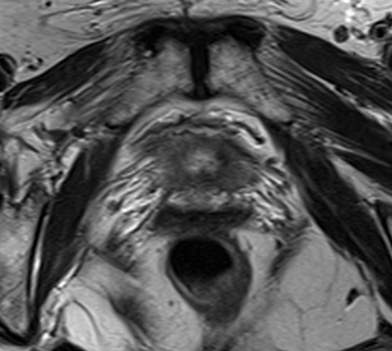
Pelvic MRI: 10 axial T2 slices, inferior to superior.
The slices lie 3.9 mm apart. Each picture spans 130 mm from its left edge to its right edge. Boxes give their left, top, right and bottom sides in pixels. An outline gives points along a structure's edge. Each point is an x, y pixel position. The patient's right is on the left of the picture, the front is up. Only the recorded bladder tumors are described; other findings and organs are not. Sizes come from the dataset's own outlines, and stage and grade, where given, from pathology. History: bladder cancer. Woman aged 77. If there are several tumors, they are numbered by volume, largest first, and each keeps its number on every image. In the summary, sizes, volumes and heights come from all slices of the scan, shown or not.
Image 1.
This image lies below the recorded tumor.
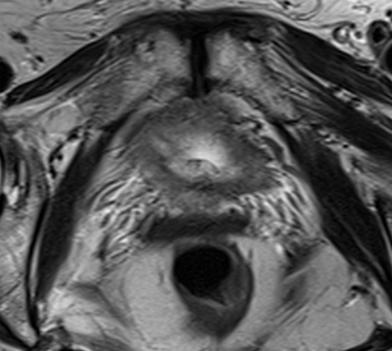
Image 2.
There is a mass, 24 x 10 mm on this image. Its largest section is on another slice. Position: mass box left=154, top=139, right=217, bottom=181.
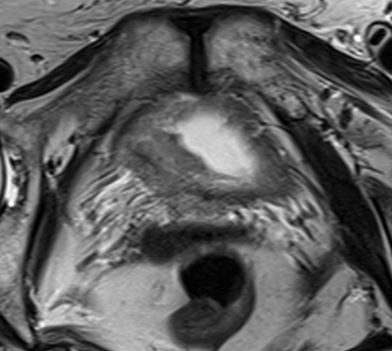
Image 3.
There is a mass, 44 x 23 mm on this image. Position: mass box left=113, top=124, right=240, bottom=193.
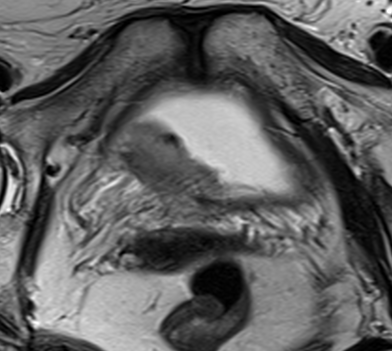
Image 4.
There is a mass, 51 x 20 mm on this image. Position: mass outline (151, 117) (173, 130) (192, 158) (215, 168) (217, 181) (245, 185) (254, 192) (235, 196) (239, 207) (211, 207) (151, 181) (115, 147) (119, 126).
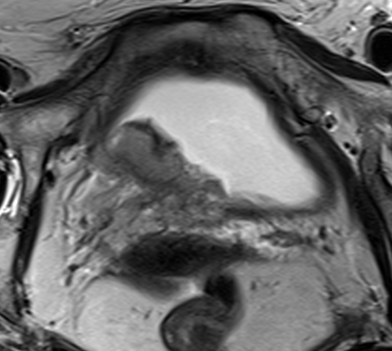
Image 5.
A mass is seen; it measures 52 x 19 mm on this slice. Position: mass outline (134, 119) (153, 119) (175, 140) (187, 157) (196, 158) (215, 173) (226, 192) (241, 200) (247, 207) (222, 205) (198, 187) (179, 187) (170, 179) (147, 177) (125, 155) (111, 149) (110, 134) (119, 125).
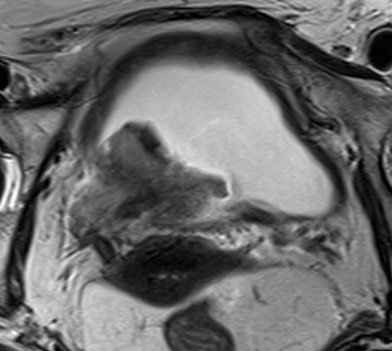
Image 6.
A mass is seen; it measures 45 x 25 mm on this slice. Position: mass outline (125, 121) (153, 123) (157, 138) (181, 162) (224, 177) (228, 196) (213, 200) (192, 219) (183, 217) (172, 198) (151, 181) (136, 179) (111, 160) (106, 140).
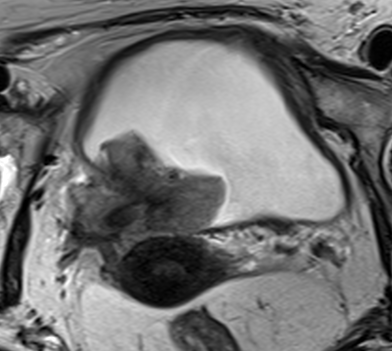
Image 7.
A mass is seen; it measures 48 x 28 mm on this slice. Position: mass outline (117, 132) (141, 136) (164, 164) (222, 175) (228, 196) (211, 219) (190, 234) (173, 235) (158, 228) (149, 196) (132, 179) (96, 158) (100, 153) (96, 145).
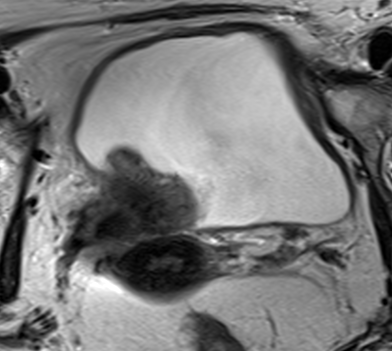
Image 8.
There is a mass, 41 x 17 mm on this image. Position: mass outline (117, 143) (136, 143) (153, 168) (179, 172) (200, 200) (205, 213) (204, 220) (190, 226) (172, 226) (160, 220) (155, 204) (141, 190) (121, 179) (117, 170) (104, 164) (106, 151).
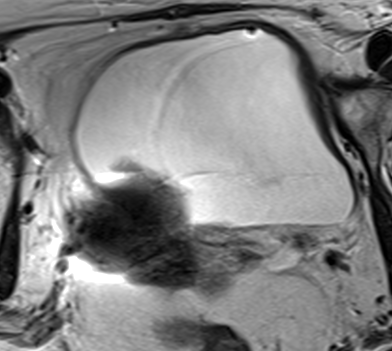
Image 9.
A mass is seen; it measures 34 x 16 mm on this slice. It is larger on other slices. Position: mass outline (123, 157) (141, 162) (179, 183) (190, 209) (190, 222) (181, 234) (168, 224) (158, 202) (141, 188) (106, 187) (100, 183) (108, 168).
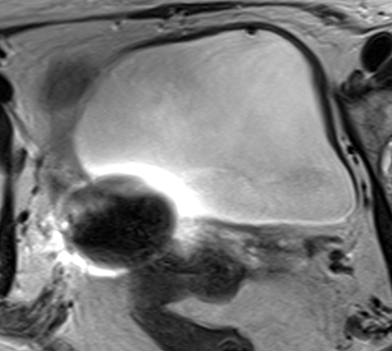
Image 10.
The slice passes just above the recorded tumor.
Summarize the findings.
- There is one recorded bladder tumor.
- The tumor: 48 x 28 x 31 mm, about 15 mL; largest cross-section at or near image 7.
- Pathology result: pT2, invading muscle; high grade.